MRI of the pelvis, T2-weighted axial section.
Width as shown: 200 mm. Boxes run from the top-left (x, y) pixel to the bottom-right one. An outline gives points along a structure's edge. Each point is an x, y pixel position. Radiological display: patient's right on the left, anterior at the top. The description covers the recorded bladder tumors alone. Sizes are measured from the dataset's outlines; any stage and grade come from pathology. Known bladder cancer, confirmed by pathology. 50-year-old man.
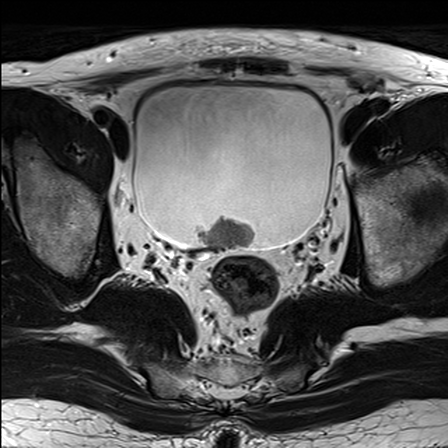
A bladder tumor is seen; it measures 2.7 x 1.4 cm on this slice.
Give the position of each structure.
Bladder tumor: outline 220,216 224,216 226,219 234,219 237,223 245,223 249,226 254,237 248,245 237,245 234,241 212,245 198,238 196,227 202,226 207,230.
On pathology this was non-muscle-invasive (Ta, non-invasive papillary carcinoma) and high grade.